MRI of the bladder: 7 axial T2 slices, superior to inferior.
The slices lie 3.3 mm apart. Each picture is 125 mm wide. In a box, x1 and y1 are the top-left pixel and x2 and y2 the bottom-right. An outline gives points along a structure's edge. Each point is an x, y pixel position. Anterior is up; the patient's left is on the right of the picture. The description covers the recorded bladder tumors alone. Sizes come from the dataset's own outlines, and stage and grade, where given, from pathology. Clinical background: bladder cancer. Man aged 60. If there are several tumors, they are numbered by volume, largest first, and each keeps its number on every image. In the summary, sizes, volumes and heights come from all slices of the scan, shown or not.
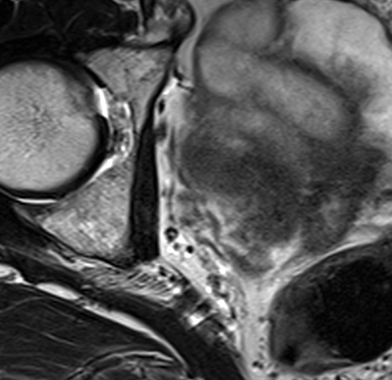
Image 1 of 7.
This image lies above the recorded tumor.
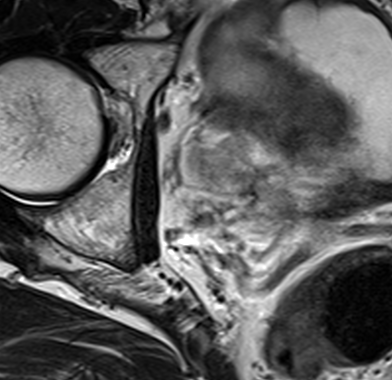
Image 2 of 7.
There is a mass to the patient's right of the midline, 29 x 20 mm on this image. Position: mass box x1=189 y1=132 x2=278 y2=192.
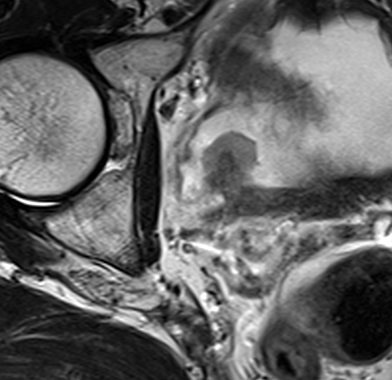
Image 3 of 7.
A mass is seen to the patient's right of the midline; it measures 24 x 20 mm on this slice. Position: mass box x1=203 y1=132 x2=260 y2=203.
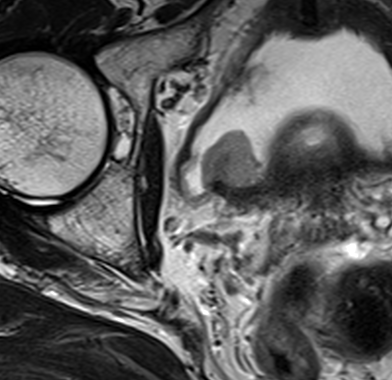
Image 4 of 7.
A mass is seen to the patient's right of the midline; it measures 22 x 20 mm on this slice. Position: mass box x1=201 y1=128 x2=260 y2=190.
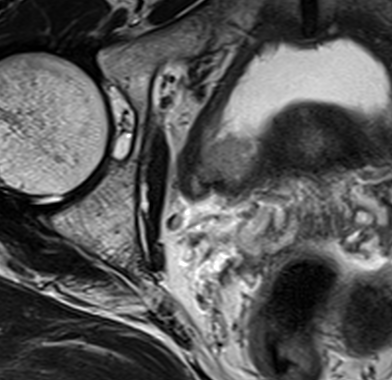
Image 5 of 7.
There is a mass to the patient's right of the midline, 21 x 19 mm on this image. Position: mass box x1=199 y1=132 x2=257 y2=188.
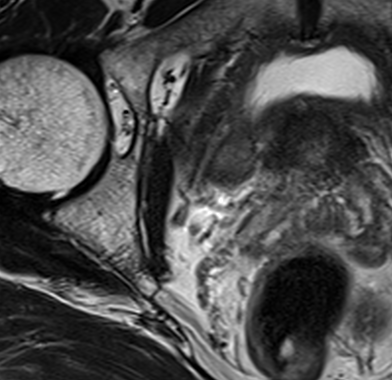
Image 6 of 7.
A mass on the patient's right measures 18 x 10 mm in this plane. Its largest section is on another slice. Position: mass box x1=210 y1=130 x2=255 y2=172.
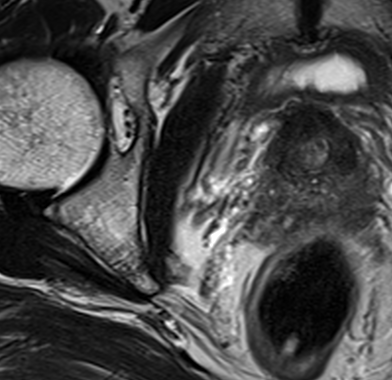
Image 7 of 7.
This image lies below the recorded tumor.
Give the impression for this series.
A single bladder tumor is recorded. The tumor: 29 x 20 x 16 mm to the patient's right of the midline, about 4 mL; largest cross-section at or near image 2. Recorded pathology: non-muscle-invasive, T1.